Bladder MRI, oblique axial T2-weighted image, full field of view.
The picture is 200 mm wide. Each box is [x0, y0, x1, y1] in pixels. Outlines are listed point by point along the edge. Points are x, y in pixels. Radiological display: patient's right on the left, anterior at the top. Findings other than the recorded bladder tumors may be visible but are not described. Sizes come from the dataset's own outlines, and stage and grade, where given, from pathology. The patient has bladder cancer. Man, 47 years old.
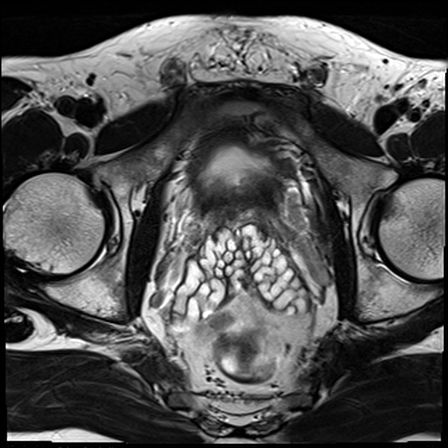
Findings: A tumor is seen; it measures 3 x 2 mm on this slice. This slice lies below its largest section.
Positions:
- Tumor: box [239, 178, 244, 182]